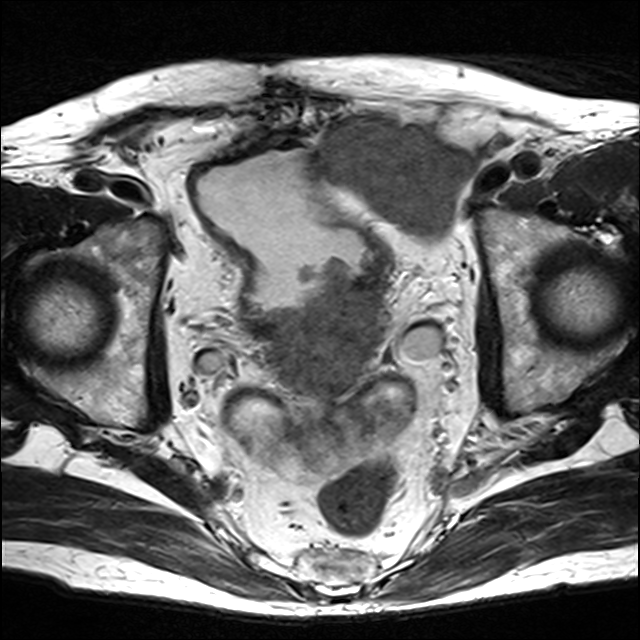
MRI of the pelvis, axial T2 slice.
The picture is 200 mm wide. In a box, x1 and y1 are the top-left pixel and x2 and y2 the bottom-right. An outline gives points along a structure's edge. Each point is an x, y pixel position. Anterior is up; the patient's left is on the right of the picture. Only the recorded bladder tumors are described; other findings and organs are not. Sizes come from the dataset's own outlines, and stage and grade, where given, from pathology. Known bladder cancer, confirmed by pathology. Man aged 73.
A bladder tumor measures 4.5 x 4.0 cm in this plane.
On this image:
- Bladder tumor: outline 336,256 350,262 352,279 369,283 379,297 378,334 372,358 352,387 338,396 311,396 269,370 261,343 274,328 257,322 253,315 299,306 318,284 302,281 300,269 321,268
Recorded pathology: muscle-invasive, T3.